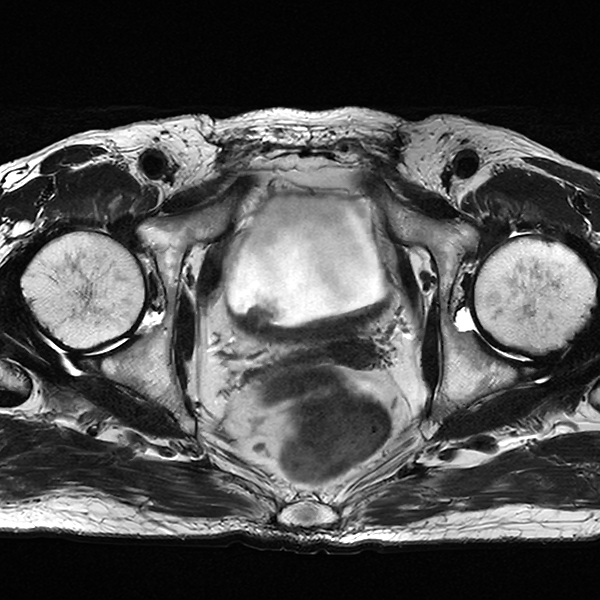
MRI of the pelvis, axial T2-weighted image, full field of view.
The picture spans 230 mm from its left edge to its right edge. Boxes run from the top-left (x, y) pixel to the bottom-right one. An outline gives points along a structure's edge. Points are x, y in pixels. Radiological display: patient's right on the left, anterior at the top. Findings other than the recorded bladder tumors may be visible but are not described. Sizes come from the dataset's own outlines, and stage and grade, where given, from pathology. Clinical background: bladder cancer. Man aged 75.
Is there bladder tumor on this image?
A mass is seen; it measures 1.4 x 0.8 cm on this slice. It is larger on other slices.
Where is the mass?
Box (244, 305) to (279, 323).